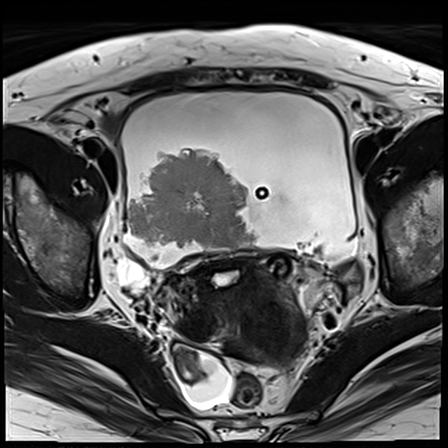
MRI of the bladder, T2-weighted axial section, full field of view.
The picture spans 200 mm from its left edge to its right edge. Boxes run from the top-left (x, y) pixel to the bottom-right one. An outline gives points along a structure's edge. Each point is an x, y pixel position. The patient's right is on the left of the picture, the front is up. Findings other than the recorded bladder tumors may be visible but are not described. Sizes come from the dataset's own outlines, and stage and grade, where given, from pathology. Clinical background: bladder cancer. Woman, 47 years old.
Three tumor areas are recorded; sizes are in this plane. Area 1: 63 x 54 mm. Area 2: 20 x 10 mm on the patient's left. Area 3: 5 x 3 mm on the patient's left.
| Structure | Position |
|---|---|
| tumor area 1 | outline 181,147 220,151 221,163 248,186 247,203 238,210 259,234 256,245 146,248 130,238 129,203 140,193 139,171 149,174 156,150 175,153 |
| tumor area 2 | outline 297,241 312,241 304,252 322,242 322,255 338,255 338,259 305,258 |
| tumor area 3 | box (312, 228) to (318, 236) |
Recorded pathology: non-muscle-invasive, Ta.